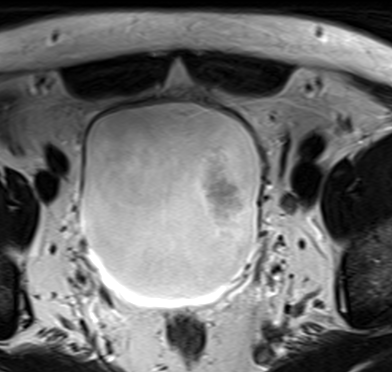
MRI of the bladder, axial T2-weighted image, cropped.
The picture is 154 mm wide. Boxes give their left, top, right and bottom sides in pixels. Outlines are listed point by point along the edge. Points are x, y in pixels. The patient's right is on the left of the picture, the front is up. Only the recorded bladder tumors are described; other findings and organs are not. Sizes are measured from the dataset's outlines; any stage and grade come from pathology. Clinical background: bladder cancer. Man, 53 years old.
A tumor measures 3.7 x 1.8 cm in this plane. Its largest section is on another slice.
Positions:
- Tumor: box left=198, top=148, right=245, bottom=239